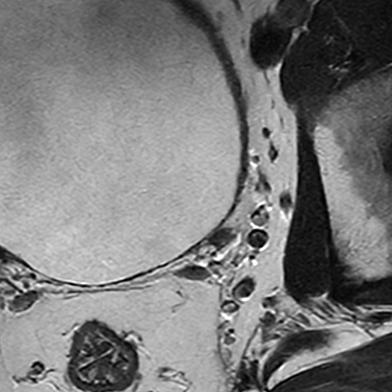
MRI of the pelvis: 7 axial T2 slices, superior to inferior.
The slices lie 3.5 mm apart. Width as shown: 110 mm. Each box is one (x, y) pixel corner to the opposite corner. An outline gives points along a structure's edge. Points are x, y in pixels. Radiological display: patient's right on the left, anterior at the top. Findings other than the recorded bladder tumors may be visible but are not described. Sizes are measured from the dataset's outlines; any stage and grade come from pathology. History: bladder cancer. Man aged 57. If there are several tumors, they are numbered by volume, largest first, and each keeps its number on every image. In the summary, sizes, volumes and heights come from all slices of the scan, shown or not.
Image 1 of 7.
This image lies above the recorded tumor.
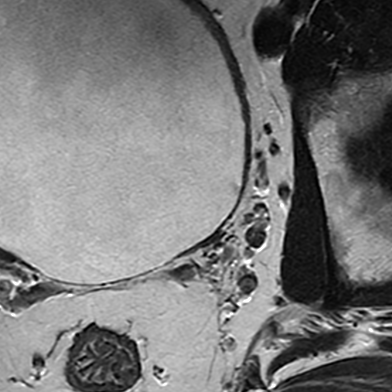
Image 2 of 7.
A bladder tumor on the patient's left measures 4 x 2 mm in this plane. Its largest section is on another slice. Position: bladder tumor box (230, 182) to (238, 194).
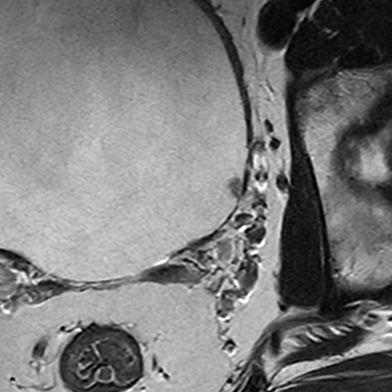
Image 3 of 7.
There is a bladder tumor to the patient's left of the midline, 6 x 4 mm on this image. Its largest section is on another slice. Position: bladder tumor box (228, 177) to (241, 196).
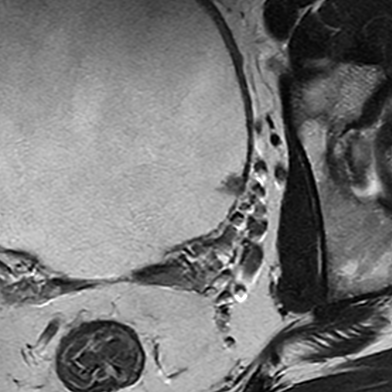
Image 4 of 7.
A bladder tumor on the patient's left measures 8 x 6 mm in this plane. Its largest section is on another slice. Position: bladder tumor box (216, 174) to (244, 194).
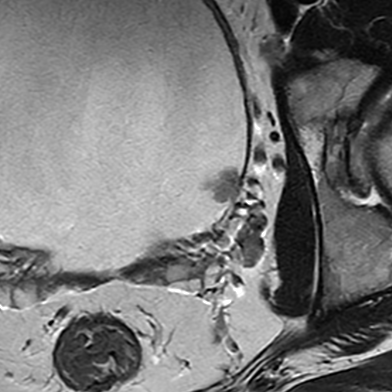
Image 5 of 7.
A bladder tumor on the patient's left measures 1.2 x 1.0 cm in this plane. Position: bladder tumor box (201, 167) to (241, 201).
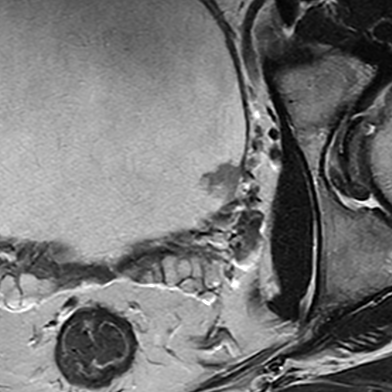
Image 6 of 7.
A bladder tumor on the patient's left measures 1.3 x 1.0 cm in this plane. Position: bladder tumor box (197, 163) to (241, 198).
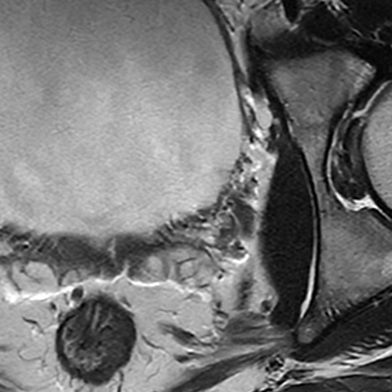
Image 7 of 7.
The slice passes just below the recorded tumor.
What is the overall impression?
- There is one recorded bladder tumor.
- The tumor: 1.3 x 1.0 x 1.7 cm on the patient's left; largest cross-section at or near image 6.
- On pathology this was non-muscle-invasive (Ta, non-invasive papillary carcinoma) and low grade.